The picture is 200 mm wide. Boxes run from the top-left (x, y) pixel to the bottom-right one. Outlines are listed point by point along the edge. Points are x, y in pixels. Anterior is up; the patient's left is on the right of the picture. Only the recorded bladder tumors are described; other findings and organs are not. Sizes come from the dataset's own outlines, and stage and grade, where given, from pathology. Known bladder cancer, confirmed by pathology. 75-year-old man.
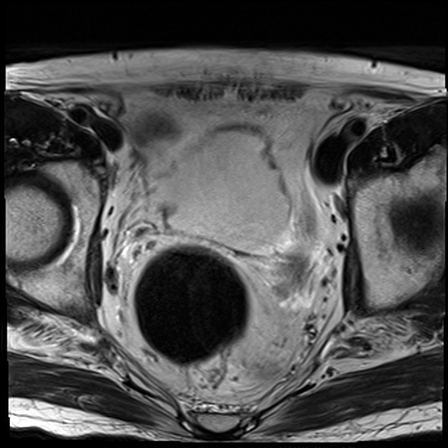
Pelvic MRI, axial T2 slice.
There is a mass to the patient's right of the midline, 1.1 x 0.9 cm on this image.
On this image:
- Mass: box (155, 200) to (178, 220)
Recorded pathology: non-muscle-invasive, Ta.